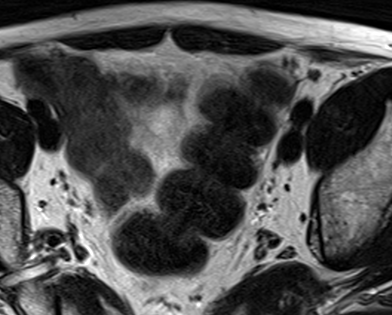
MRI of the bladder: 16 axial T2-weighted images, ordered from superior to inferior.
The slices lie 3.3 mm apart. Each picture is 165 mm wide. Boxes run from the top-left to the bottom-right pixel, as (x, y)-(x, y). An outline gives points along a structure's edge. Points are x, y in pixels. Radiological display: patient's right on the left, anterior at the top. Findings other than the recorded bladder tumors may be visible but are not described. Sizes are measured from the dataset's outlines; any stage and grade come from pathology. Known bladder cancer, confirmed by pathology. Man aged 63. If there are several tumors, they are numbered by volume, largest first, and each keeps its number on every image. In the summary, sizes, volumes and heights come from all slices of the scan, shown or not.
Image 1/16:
This image lies above the recorded tumor.
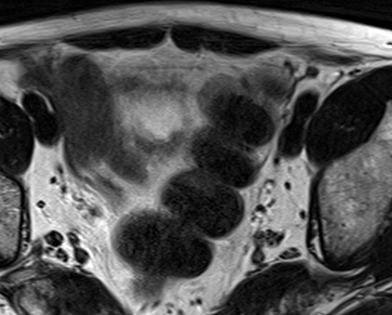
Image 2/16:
There is a bladder tumor, 2.7 x 1.6 cm on this image. This slice lies above its largest section. Position: bladder tumor box (131, 128)-(193, 162).
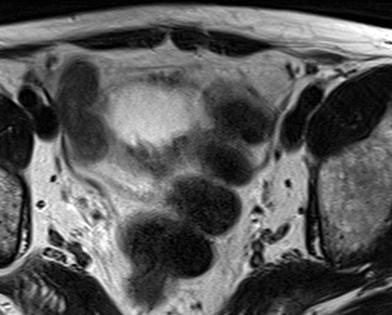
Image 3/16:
A bladder tumor is seen; it measures 4.0 x 2.4 cm on this slice. It is larger on other slices. Position: bladder tumor box (126, 120)-(217, 179).
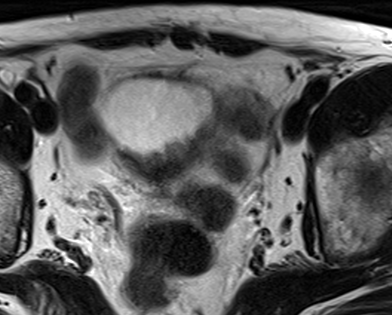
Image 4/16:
A bladder tumor is seen; it measures 5.1 x 2.7 cm on this slice. Position: bladder tumor outline (206, 113) (233, 129) (233, 134) (224, 140) (208, 160) (199, 159) (190, 169) (169, 184) (153, 186) (126, 169) (116, 156) (116, 149) (120, 149) (123, 144) (144, 155) (153, 149) (162, 152) (165, 141) (171, 135) (180, 138) (183, 143) (184, 135) (187, 132) (190, 135).
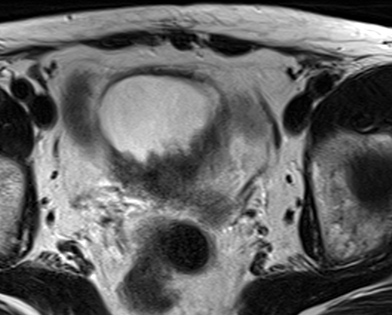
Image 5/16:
A bladder tumor measures 5.8 x 3.4 cm in this plane. Position: bladder tumor outline (221, 94) (230, 137) (196, 168) (190, 187) (177, 198) (162, 199) (140, 183) (122, 184) (107, 158) (110, 146) (137, 160) (144, 160) (150, 150) (162, 156) (168, 137) (187, 149) (193, 129) (205, 125) (217, 104) (223, 107).
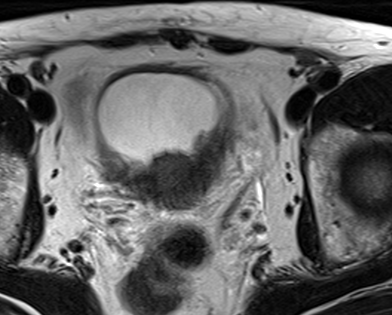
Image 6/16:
There is a bladder tumor, 6.5 x 3.6 cm on this image. Position: bladder tumor outline (218, 122) (245, 132) (235, 141) (236, 150) (226, 155) (218, 177) (195, 206) (158, 208) (152, 198) (134, 192) (117, 180) (101, 180) (100, 160) (109, 147) (125, 158) (138, 158) (147, 163) (155, 152) (162, 152) (165, 147) (190, 152) (199, 128) (208, 132).
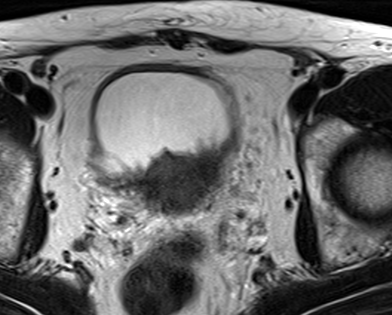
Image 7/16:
A bladder tumor is seen; it measures 6.7 x 3.4 cm on this slice. Position: bladder tumor box (85, 128)-(239, 217).
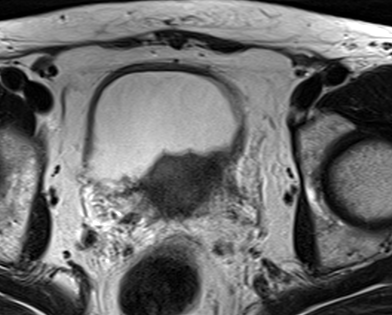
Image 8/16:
Two tumor areas are recorded; sizes are in this plane. Tumor (larger area) at box (132, 123)-(247, 223): 5.5 x 4.2 cm. Tumor (smaller area) at box (120, 172)-(130, 183): 6 x 5 mm to the patient's right of the midline.
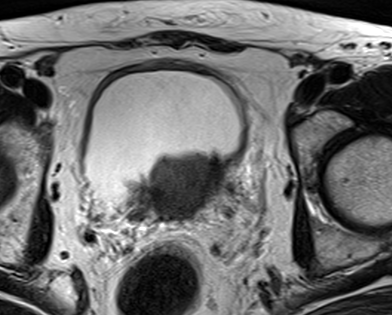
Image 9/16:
A bladder tumor measures 5.7 x 3.3 cm in this plane. Position: bladder tumor box (114, 145)-(236, 226).
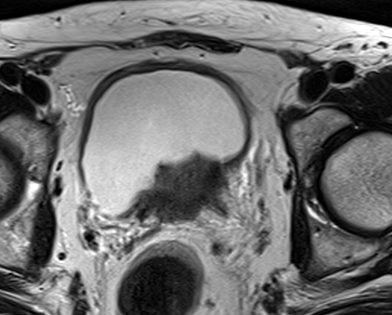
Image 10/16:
A bladder tumor measures 5.5 x 3.5 cm in this plane. Position: bladder tumor box (128, 150)-(239, 223).
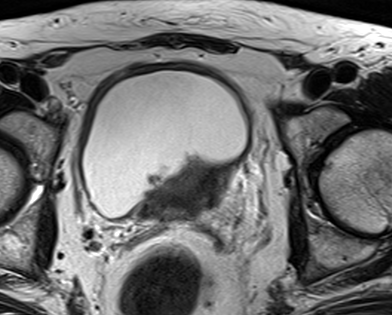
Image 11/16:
A bladder tumor is seen; it measures 5.0 x 2.8 cm on this slice. Position: bladder tumor box (129, 151)-(238, 222).
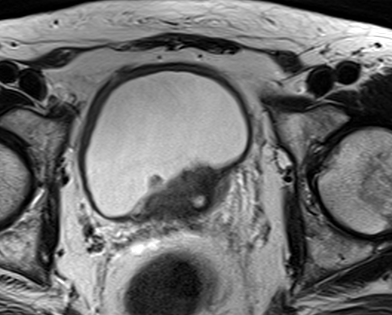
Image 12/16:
A bladder tumor is seen; it measures 4.7 x 2.6 cm on this slice. Position: bladder tumor box (126, 160)-(230, 222).
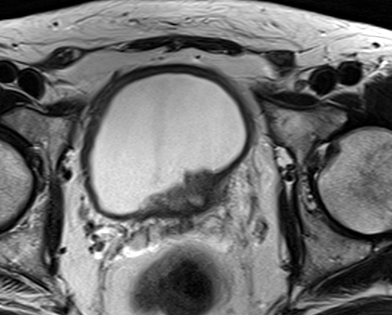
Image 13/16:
A bladder tumor measures 3.7 x 2.0 cm in this plane. Its largest section is on another slice. Position: bladder tumor box (138, 168)-(216, 211).
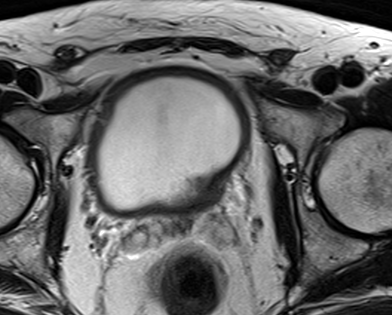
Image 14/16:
A bladder tumor measures 2.5 x 1.6 cm in this plane. It is larger on other slices. Position: bladder tumor box (168, 165)-(219, 205).
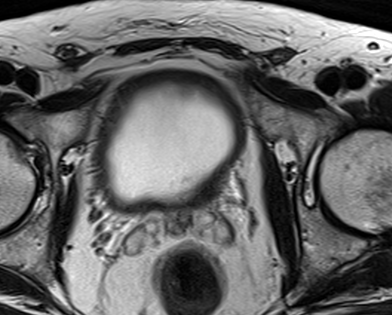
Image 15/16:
A bladder tumor measures 5 x 3 mm in this plane. It is larger on other slices. Position: bladder tumor box (182, 175)-(192, 181).
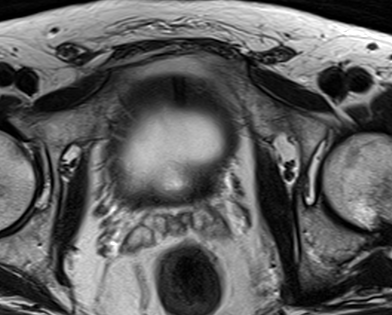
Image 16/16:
The slice passes just below the recorded tumor.
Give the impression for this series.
A single bladder tumor is recorded. The tumor: 6.7 x 3.4 x 4.6 cm, about 33 mL; largest cross-section at or near image 7. Pathology: muscle-invasive bladder cancer, pT2, high grade.